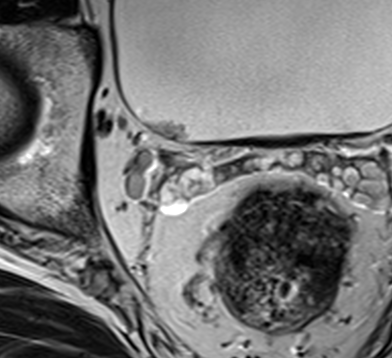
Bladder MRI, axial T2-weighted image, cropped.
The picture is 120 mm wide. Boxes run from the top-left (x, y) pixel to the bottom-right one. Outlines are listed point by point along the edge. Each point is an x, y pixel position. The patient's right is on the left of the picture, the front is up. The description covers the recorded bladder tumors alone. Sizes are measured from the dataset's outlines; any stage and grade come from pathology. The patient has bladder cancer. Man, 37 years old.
Findings: A bladder tumor on the patient's right measures 16 x 6 mm in this plane.
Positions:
- Bladder tumor: box (143, 120) to (188, 142)
Pathology result: pTa, non-invasive papillary carcinoma; low grade.